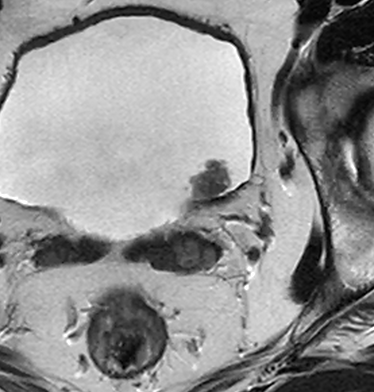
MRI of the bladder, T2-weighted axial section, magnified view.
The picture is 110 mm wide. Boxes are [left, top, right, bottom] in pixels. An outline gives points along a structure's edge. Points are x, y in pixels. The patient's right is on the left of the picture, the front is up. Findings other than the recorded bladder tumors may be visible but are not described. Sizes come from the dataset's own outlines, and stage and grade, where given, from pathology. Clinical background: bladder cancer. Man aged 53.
A bladder mass is seen on the patient's left; it measures 18 x 10 mm on this slice. This slice lies below its largest section.
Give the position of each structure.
The bladder mass occupies outline 209,158 226,161 228,185 211,197 203,196 185,203 191,177 195,172 204,170.